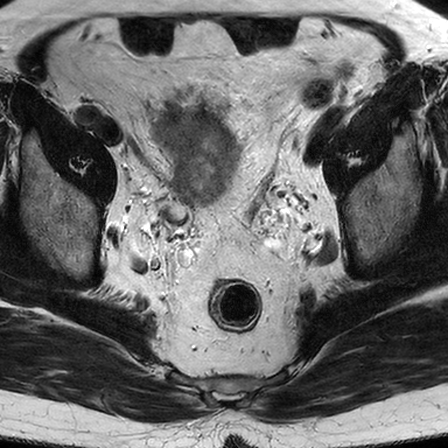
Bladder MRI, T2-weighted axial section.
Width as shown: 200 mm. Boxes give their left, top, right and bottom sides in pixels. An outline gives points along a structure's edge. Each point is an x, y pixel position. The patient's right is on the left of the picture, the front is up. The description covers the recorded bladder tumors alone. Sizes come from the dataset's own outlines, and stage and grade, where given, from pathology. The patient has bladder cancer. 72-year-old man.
[{"name": "mass", "at": "outline (200, 111) (209, 112) (238, 141) (239, 155) (219, 198) (190, 204) (170, 189) (169, 152) (149, 135) (149, 128) (165, 113)"}]
There is a mass, 4.6 x 3.8 cm on this image.
Pathology recorded a high-grade, muscle-invasive tumor (pT4).